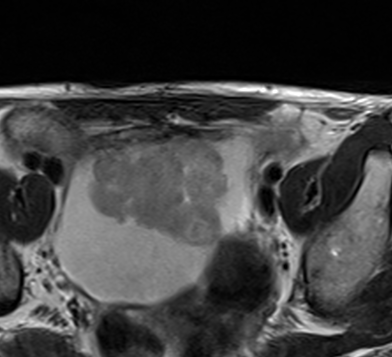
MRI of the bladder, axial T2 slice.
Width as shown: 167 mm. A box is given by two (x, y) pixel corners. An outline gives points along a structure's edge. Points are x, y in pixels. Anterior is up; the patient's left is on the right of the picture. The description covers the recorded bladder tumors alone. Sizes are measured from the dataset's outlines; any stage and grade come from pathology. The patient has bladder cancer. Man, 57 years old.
There are two recorded tumor areas on this image, sized in this plane. Area 1: 53 x 47 mm. Area 2: 33 x 29 mm to the patient's right of the midline. The recorded areas partly overlap.
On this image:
- Tumor area 1: box (130, 136)-(228, 244)
- Tumor area 2: box (86, 148)-(152, 223)
Pathology, the same for each: muscle-invasive, pT2, low grade.